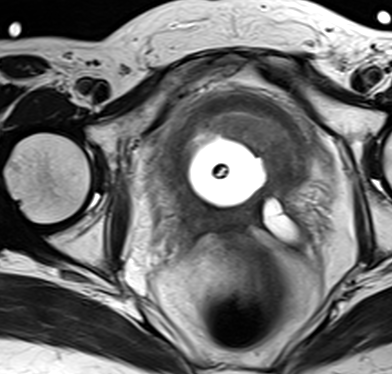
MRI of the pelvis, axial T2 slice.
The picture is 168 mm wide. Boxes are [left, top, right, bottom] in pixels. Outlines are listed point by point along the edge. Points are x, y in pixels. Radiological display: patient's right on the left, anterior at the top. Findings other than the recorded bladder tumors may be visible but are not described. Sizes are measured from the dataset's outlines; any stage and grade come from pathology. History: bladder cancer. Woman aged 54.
On this image:
- Tumor: outline 227,96 249,96 278,109 303,140 312,182 308,187 270,185 265,212 236,229 200,229 165,196 169,145 176,125 189,113
A tumor measures 65 x 57 mm in this plane.
Pathology: muscle-invasive bladder cancer, pT4, high grade.